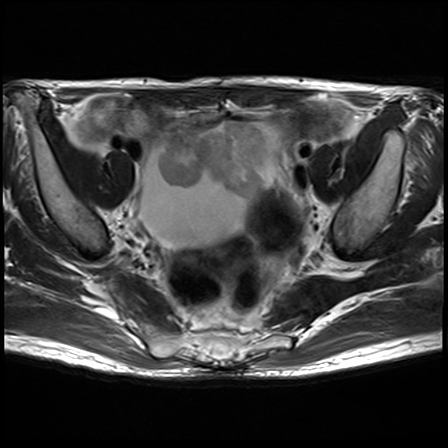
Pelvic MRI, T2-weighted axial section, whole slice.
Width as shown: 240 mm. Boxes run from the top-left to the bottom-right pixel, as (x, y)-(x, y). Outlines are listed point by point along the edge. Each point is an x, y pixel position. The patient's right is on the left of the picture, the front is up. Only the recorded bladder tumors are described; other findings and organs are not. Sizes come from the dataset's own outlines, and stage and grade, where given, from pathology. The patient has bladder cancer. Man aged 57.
There are two recorded tumor areas on this image, sized in this plane. Area 1: 4.7 x 4.1 cm, larger on other slices. Area 2: 3.1 x 2.7 cm to the patient's right of the midline.
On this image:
- Tumor area 1: outline (227, 118) (252, 122) (269, 139) (270, 156) (265, 163) (256, 165) (265, 177) (262, 192) (256, 199) (247, 198) (224, 184) (213, 181) (209, 168) (196, 158) (202, 140) (212, 130) (219, 129)
- Tumor area 2: outline (179, 133) (192, 133) (198, 136) (199, 151) (203, 158) (202, 179) (185, 188) (171, 185) (165, 181) (161, 177) (157, 164) (167, 140)
Each is recorded as muscle-invasive (pT2), low grade.